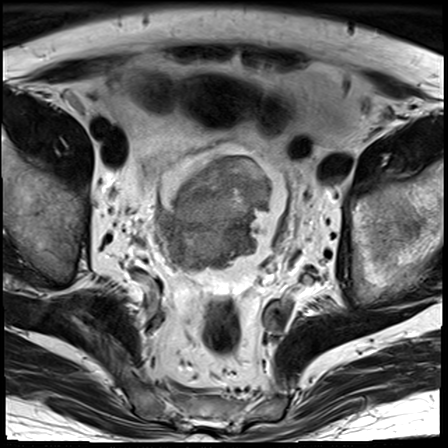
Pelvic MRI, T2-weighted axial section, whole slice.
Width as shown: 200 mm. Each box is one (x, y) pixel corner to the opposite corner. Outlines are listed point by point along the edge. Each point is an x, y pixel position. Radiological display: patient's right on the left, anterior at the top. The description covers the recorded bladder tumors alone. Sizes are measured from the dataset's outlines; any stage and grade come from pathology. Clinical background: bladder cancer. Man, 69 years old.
There is a tumor, 6.3 x 5.0 cm on this image.
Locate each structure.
The tumor occupies outline 228,154 254,154 270,185 270,209 258,214 254,227 256,248 220,272 184,276 163,255 153,205 171,209 174,191 184,181.
Pathology result: pT2, invading muscle; high grade.